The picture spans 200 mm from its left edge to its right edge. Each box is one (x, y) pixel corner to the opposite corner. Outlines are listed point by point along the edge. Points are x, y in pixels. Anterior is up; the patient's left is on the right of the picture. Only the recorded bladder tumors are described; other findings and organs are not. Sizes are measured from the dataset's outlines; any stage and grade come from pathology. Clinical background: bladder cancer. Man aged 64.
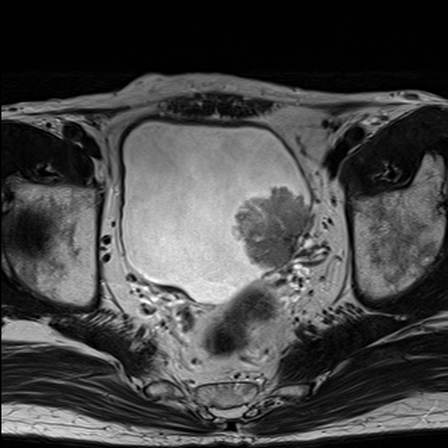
Bladder MRI, axial T2 slice.
There is a tumor on the patient's left, 41 x 33 mm on this image.
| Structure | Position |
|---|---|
| tumor | outline 270,185 286,186 296,195 303,191 307,212 284,261 265,268 248,263 244,245 230,237 230,226 237,203 248,195 266,196 |
Pathology result: pTa, non-invasive papillary carcinoma; low grade.